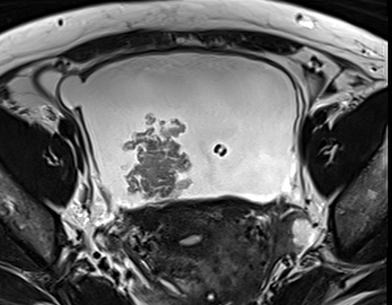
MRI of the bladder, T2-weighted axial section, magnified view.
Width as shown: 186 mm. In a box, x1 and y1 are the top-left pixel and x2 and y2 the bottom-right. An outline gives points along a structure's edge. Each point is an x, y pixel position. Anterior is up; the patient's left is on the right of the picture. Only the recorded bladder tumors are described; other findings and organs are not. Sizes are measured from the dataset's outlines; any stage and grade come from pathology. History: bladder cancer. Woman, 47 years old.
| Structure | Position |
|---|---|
| tumor | box x1=120 y1=110 x2=191 y2=200 |
A tumor measures 45 x 38 mm in this plane. This slice lies above its largest section.